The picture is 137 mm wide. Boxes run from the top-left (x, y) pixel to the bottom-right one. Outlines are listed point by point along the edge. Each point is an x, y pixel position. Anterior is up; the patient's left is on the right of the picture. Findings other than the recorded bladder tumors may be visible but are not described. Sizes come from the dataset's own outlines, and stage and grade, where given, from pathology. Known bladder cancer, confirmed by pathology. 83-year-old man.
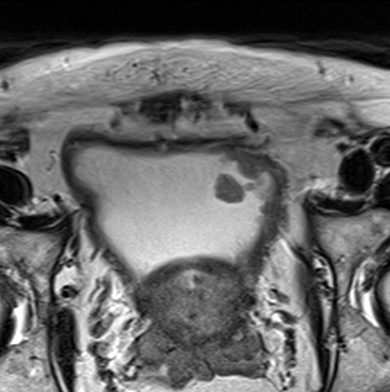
MRI of the bladder, T2-weighted axial section, close-up.
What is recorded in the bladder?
A tumor is seen; it measures 17 x 13 mm on this slice.
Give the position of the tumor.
Outline 218,173 230,173 241,184 259,182 259,186 252,189 245,189 243,202 225,202 214,197 214,181.